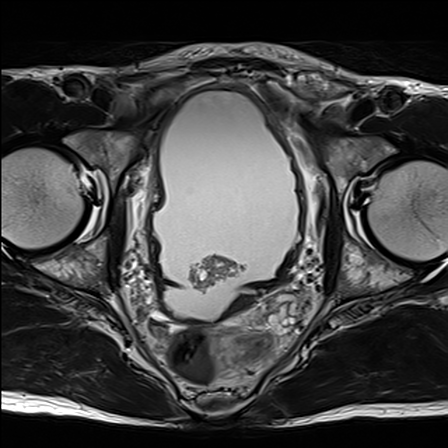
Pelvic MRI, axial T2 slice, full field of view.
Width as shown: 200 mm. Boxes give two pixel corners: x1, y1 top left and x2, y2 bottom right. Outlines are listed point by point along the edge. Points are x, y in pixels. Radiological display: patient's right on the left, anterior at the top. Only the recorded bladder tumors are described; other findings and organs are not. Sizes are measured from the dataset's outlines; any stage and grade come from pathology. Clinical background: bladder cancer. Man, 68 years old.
Findings: There is a bladder tumor, 28 x 18 mm on this image.
Positions:
- Bladder tumor: outline 214,254 224,255 235,263 244,263 245,269 233,279 217,280 214,286 207,287 203,296 186,279 189,265
On pathology this was non-muscle-invasive (Ta, non-invasive papillary carcinoma) and low grade.